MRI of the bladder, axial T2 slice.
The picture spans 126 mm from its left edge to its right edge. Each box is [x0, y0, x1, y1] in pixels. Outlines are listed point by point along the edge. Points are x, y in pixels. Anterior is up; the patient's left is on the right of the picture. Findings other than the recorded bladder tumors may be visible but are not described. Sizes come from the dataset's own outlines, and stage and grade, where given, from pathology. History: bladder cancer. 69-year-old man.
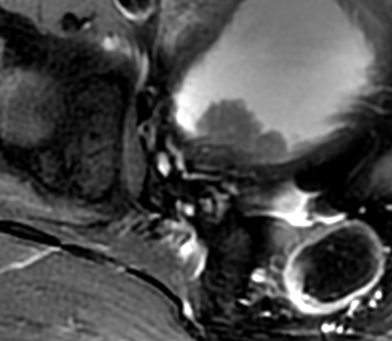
Tumor: outline 223,99 243,99 258,121 260,134 273,129 284,138 286,147 280,160 241,164 238,151 221,140 201,147 193,158 188,155 188,147 195,147 199,136 210,134 197,129 193,118 203,116 214,101.
A tumor to the patient's right of the midline measures 33 x 23 mm in this plane.
Pathology recorded a high-grade, non-muscle-invasive tumor (pT1).